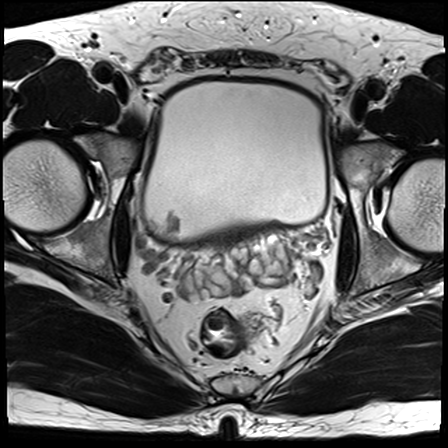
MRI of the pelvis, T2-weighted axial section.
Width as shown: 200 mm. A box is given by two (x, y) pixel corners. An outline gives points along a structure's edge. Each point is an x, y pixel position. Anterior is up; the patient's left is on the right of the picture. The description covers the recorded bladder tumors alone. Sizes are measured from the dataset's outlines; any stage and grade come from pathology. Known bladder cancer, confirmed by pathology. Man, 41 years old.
Two tumor areas are recorded; sizes are in this plane. Area 1: 18 x 15 mm on the patient's right. Area 2: 8 x 4 mm on the patient's left, larger on other slices.
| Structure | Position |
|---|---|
| tumor area 1 | outline (170, 209) (174, 209) (175, 213) (182, 220) (182, 230) (178, 237) (181, 240) (179, 242) (161, 240) (154, 234) (153, 228) (149, 224) (149, 219) (158, 221) (167, 216) |
| tumor area 2 | box (267, 217)-(285, 226) |
Pathology, the same for each: non-muscle-invasive, pTa, low grade.